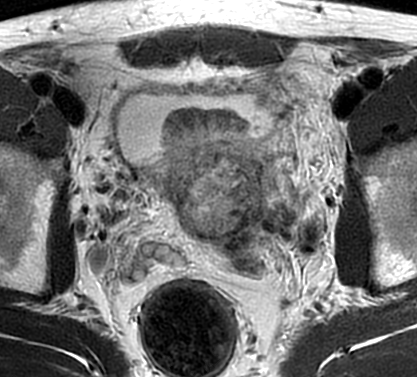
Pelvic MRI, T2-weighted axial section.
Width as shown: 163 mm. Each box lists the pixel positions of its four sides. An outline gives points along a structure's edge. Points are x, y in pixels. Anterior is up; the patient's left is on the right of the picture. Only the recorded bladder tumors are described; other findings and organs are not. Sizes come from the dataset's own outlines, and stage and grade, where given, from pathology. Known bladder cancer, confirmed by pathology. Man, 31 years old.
There is a bladder tumor, 56 x 50 mm on this image.
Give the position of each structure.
The bladder tumor is seen at box left=136, top=108, right=266, bottom=239.
Pathology recorded a high-grade, muscle-invasive tumor (pT4).